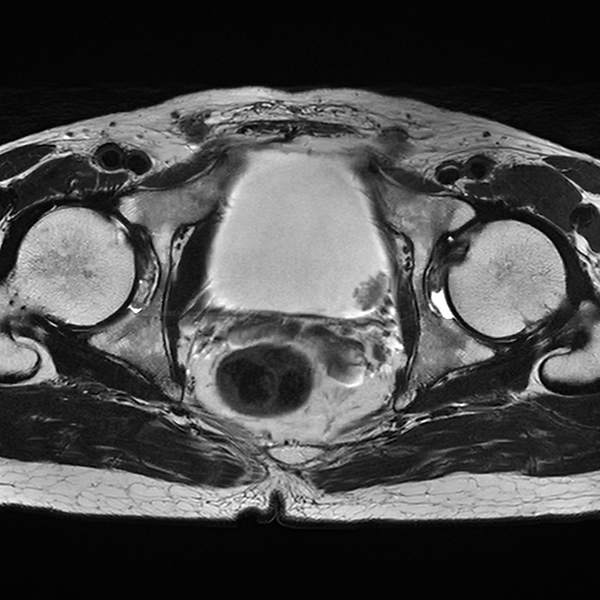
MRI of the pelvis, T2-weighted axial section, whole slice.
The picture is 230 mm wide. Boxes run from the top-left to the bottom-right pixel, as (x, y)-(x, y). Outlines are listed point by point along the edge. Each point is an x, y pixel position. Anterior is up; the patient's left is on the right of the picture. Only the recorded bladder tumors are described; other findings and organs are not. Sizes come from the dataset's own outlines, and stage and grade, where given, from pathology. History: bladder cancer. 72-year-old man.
A bladder tumor is seen on the patient's left; it measures 18 x 12 mm on this slice.
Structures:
- Bladder tumor: box (352, 270)-(388, 310)
Pathology result: pTa, non-invasive papillary carcinoma; low grade.